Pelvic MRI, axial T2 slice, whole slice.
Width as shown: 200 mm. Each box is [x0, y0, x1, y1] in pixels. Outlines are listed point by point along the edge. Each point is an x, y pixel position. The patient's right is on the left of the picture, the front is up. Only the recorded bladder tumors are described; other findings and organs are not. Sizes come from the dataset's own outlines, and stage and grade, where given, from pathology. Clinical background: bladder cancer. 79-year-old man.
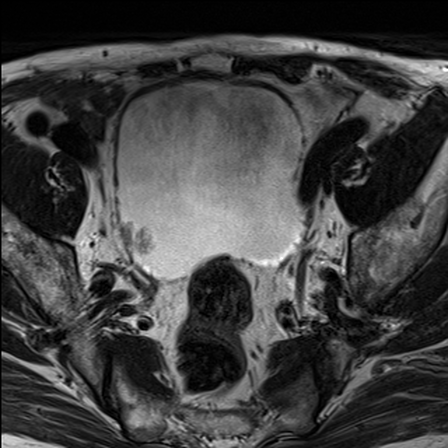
[{"name": "mass", "at": "outline 129,221 133,224 133,238 136,231 142,227 146,227 150,231 154,244 151,249 136,254 132,248 132,244 130,242 128,245 119,231 119,227"}]
A mass is seen on the patient's right; it measures 18 x 13 mm on this slice.
Pathology result: pTa, non-invasive papillary carcinoma; low grade.